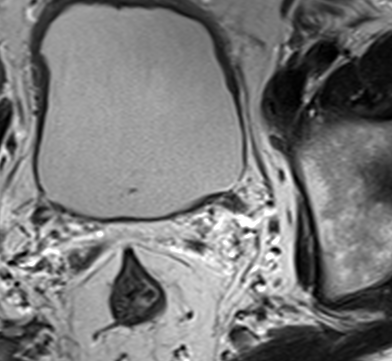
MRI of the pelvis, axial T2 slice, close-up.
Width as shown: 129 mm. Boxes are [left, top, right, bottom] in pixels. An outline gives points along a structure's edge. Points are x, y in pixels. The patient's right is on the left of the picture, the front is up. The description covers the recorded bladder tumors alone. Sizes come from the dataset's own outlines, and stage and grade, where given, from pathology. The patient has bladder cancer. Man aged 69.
Findings: Two tumor areas are recorded; sizes are in this plane. Area 1: 5 x 3 mm, above its largest section. Area 2: 3 x 2 mm.
Structures:
- Tumor area 1: box [127, 185, 139, 195]
- Tumor area 2: box [119, 192, 124, 199]